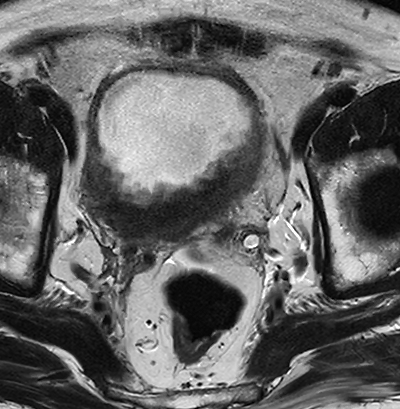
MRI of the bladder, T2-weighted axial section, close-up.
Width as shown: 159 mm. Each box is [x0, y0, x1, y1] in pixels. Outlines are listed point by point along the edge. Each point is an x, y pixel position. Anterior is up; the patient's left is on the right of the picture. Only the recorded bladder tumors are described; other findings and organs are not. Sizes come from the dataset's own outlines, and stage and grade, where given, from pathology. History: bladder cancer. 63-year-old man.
A bladder mass measures 8.2 x 5.1 cm in this plane.
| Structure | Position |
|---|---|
| bladder mass | outline 244,94 253,97 268,124 263,162 246,196 188,243 168,250 119,240 91,221 78,189 82,163 96,145 117,160 129,183 151,188 164,180 191,180 243,137 249,125 237,102 |
Pathology recorded a high-grade, muscle-invasive tumor (pT2).